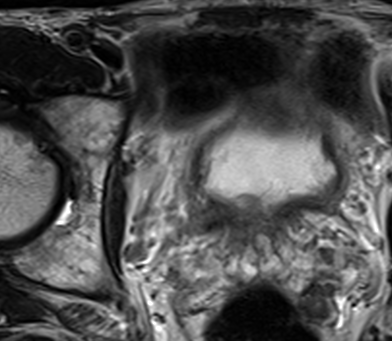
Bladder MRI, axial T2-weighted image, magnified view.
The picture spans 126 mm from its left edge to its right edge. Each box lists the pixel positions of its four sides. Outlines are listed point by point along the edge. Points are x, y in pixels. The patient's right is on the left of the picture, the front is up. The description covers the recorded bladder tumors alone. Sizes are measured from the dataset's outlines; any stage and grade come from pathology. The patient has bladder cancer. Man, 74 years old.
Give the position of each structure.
The mass is seen at box left=229, top=192, right=263, bottom=216.
There is a mass, 12 x 8 mm on this image. This slice lies below its largest section.